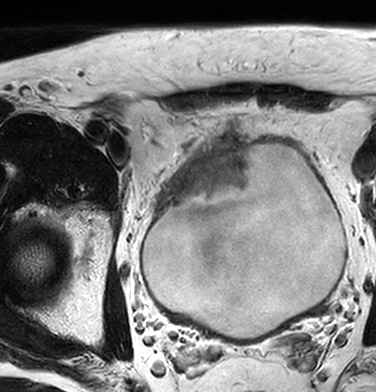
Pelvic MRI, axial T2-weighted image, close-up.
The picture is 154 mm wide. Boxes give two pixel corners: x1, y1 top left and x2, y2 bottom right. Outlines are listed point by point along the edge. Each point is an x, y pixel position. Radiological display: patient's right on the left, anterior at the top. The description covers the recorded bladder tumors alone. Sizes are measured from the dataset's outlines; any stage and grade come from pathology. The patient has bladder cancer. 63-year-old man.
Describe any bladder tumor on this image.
There is a tumor to the patient's right of the midline, 53 x 29 mm on this image.
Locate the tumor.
Outline 228,120 235,121 248,137 244,167 249,184 246,188 226,186 218,197 207,197 204,192 188,204 168,205 154,220 151,201 158,186 172,177 177,165 193,149 214,137.
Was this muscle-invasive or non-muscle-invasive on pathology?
Pathology recorded a high-grade, muscle-invasive tumor (pT3).